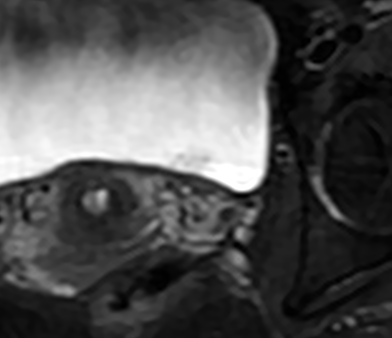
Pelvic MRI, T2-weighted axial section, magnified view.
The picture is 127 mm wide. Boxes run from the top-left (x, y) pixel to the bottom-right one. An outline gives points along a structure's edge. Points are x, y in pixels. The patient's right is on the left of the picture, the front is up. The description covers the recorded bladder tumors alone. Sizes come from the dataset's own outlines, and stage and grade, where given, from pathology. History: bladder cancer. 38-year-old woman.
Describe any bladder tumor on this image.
There is a mass on the patient's left, 1.4 x 0.8 cm on this image. This slice lies above its largest section.
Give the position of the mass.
Box (169, 152) to (211, 171).